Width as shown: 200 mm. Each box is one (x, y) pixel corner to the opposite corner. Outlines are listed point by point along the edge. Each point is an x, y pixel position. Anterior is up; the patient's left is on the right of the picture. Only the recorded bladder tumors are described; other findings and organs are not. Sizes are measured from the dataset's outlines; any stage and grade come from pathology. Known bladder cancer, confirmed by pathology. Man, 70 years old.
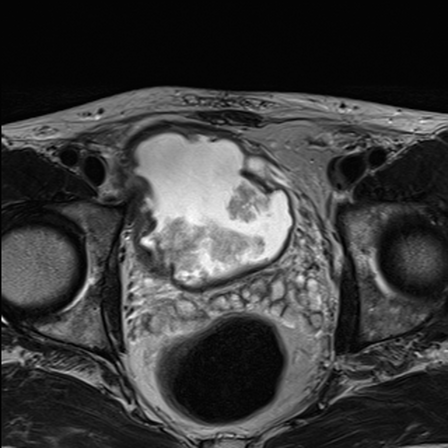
MRI of the pelvis, axial T2-weighted image.
Two tumor areas are recorded; sizes are in this plane. Area 1: 53 x 31 mm, largest section on another slice. Area 2: 23 x 21 mm.
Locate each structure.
Tumor area 1 lies at box (147, 214) to (264, 285).
Tumor area 2 occupies outline 244,178 258,193 270,196 270,217 266,210 262,216 251,221 238,221 226,216 224,206 231,186.